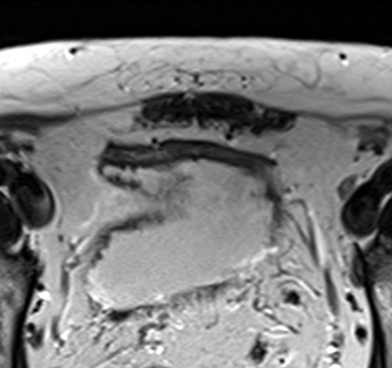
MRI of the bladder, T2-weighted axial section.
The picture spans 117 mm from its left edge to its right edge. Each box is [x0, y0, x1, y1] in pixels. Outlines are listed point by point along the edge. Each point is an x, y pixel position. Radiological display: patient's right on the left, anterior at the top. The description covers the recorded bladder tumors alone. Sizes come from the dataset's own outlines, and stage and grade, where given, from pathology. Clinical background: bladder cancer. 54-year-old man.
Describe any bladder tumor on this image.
There are two recorded tumor areas on this image, sized in this plane. Area 1: 15 x 13 mm, larger on other slices. Area 2: 8 x 3 mm.
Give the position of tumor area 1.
Box [159, 174, 196, 219].
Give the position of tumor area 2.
Box [155, 161, 179, 171].